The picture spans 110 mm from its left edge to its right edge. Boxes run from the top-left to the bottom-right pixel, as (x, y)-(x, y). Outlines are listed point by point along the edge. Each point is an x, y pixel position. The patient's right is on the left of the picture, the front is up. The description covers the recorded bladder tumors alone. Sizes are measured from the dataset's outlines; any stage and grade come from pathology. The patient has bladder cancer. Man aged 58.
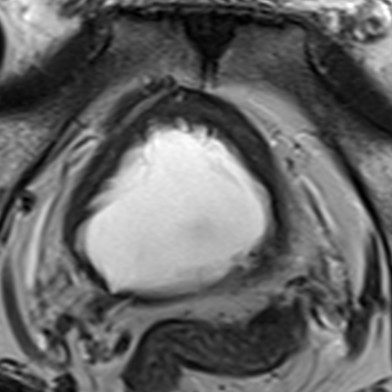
Bladder MRI, oblique axial T2 slice, close-up.
The mass lies at outline (279, 228) (284, 239) (281, 249) (273, 257) (255, 271) (239, 263) (244, 255) (268, 241) (268, 231).
There is a mass to the patient's left of the midline, 16 x 7 mm on this image.
Pathology: muscle-invasive bladder cancer, pT3, high grade.